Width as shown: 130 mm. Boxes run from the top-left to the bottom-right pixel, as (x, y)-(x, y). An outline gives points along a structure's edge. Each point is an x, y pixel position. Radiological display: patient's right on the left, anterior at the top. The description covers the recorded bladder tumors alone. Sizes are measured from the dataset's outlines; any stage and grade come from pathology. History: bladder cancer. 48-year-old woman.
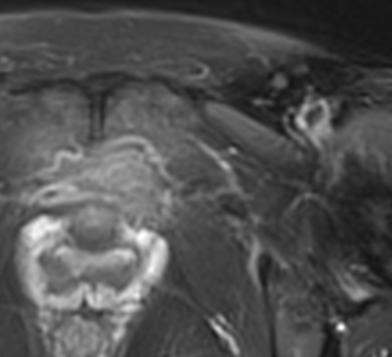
Pelvic MRI, T2-weighted axial section, cropped.
A tumor measures 2.5 x 1.7 cm in this plane. Its largest section is on another slice.
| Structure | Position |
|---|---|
| tumor | box (86, 154)-(160, 210) |